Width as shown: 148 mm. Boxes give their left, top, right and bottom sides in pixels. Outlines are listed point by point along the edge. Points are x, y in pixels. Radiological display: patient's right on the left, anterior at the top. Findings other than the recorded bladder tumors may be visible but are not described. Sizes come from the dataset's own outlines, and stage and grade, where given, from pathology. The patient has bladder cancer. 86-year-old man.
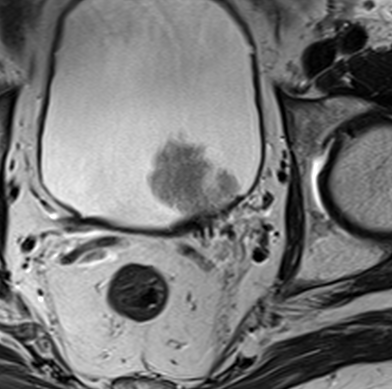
Pelvic MRI, axial T2-weighted image, cropped.
A bladder mass to the patient's left of the midline measures 38 x 32 mm in this plane.
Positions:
- Bladder mass: box left=146, top=131, right=243, bottom=217
On pathology this was non-muscle-invasive (T1, invading subepithelial connective tissue) and high grade.